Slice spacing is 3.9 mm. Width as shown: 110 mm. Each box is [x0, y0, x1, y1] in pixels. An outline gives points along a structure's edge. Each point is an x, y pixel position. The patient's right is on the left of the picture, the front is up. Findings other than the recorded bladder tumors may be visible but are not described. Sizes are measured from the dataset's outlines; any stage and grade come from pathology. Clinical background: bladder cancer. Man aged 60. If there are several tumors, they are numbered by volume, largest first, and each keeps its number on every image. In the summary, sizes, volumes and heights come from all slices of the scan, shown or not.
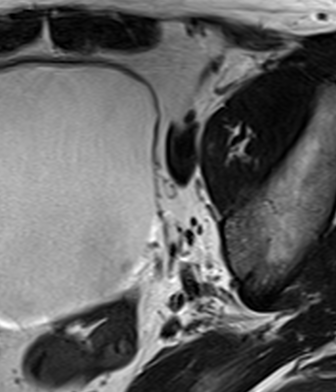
MRI of the bladder: 8 axial T2 slices, cranial to caudal.
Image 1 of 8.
The slice passes just above the recorded tumor.
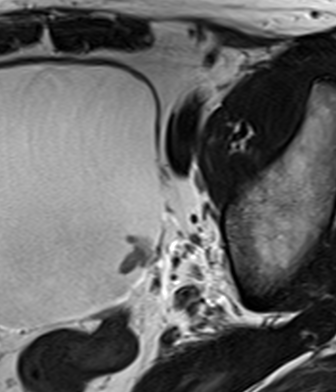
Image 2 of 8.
A bladder mass is seen to the patient's left of the midline; it measures 17 x 13 mm on this slice. Its largest section is on another slice. Position: bladder mass box [117, 233, 156, 274].
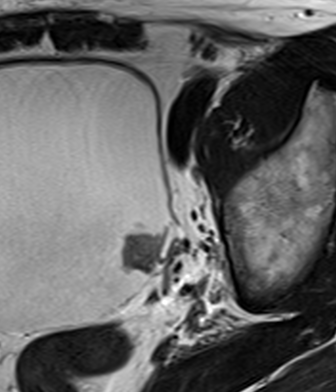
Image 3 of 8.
A bladder mass on the patient's left measures 22 x 16 mm in this plane. Position: bladder mass box [115, 222, 169, 274].
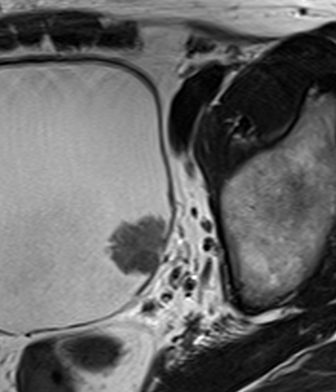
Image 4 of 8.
A bladder mass is seen to the patient's left of the midline; it measures 24 x 20 mm on this slice. Position: bladder mass box [103, 210, 167, 274].
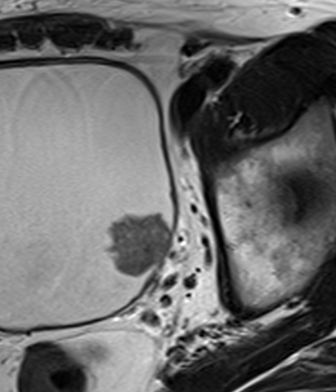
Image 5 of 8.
A bladder mass on the patient's left measures 25 x 21 mm in this plane. Position: bladder mass box [103, 210, 171, 276].
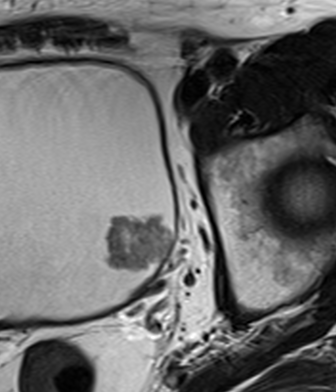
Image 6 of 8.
There is a bladder mass on the patient's left, 26 x 22 mm on this image. Position: bladder mass box [103, 212, 173, 273].
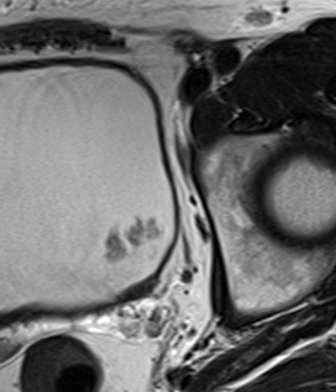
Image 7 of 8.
Two tumor areas are recorded; sizes are in this plane. Tumor (larger area) at box [124, 212, 164, 246]: 13 x 11 mm on the patient's left, below its largest section. Tumor (smaller area) at box [105, 226, 125, 259]: 12 x 7 mm on the patient's left.
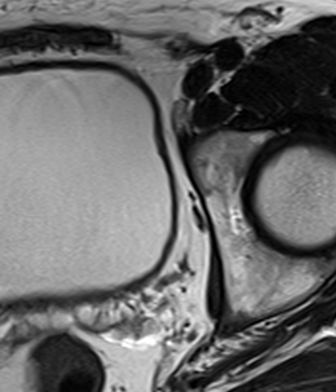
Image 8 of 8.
The slice passes just below the recorded tumor.
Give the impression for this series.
- A single bladder tumor is recorded.
- The tumor: 26 x 22 x 23 mm on the patient's left, about 6 mL; largest cross-section at or near image 6.
- Pathology: non-muscle-invasive bladder cancer, pTa, low grade.